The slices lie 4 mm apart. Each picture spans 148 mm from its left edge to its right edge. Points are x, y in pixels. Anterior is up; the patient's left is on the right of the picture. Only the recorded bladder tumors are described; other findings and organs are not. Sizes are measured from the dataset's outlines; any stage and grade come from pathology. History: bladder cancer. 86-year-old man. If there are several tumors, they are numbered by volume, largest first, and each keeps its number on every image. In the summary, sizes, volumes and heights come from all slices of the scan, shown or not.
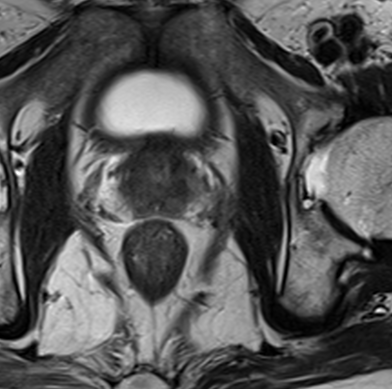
Bladder MRI: 18 axial T2-weighted images, ordered from inferior to superior.
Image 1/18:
This image lies below the recorded tumor.
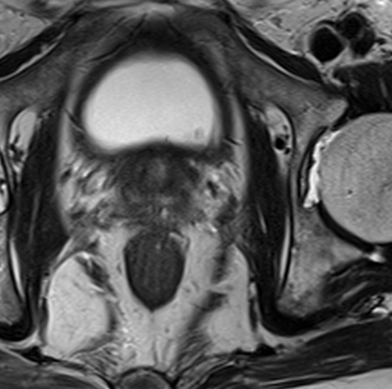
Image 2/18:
There is a tumor on the patient's left, 5 x 4 mm on this image. This slice lies below its largest section. Position: tumor (199, 131).
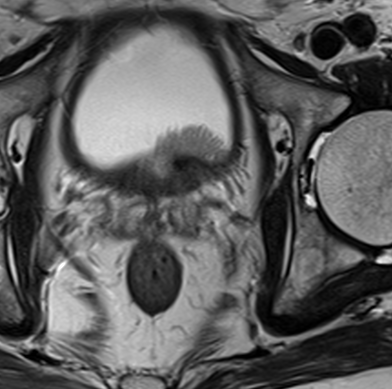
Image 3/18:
A tumor on the patient's left measures 3.0 x 1.9 cm in this plane. Its largest section is on another slice. Position: tumor (200, 140).
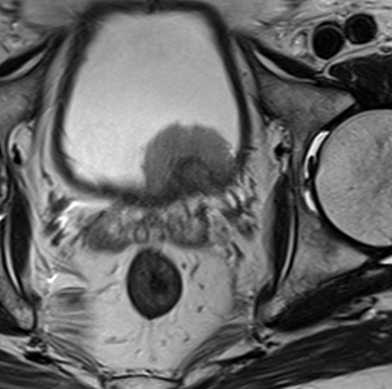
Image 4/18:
A tumor measures 3.7 x 2.7 cm in this plane. Position: tumor (175, 146).
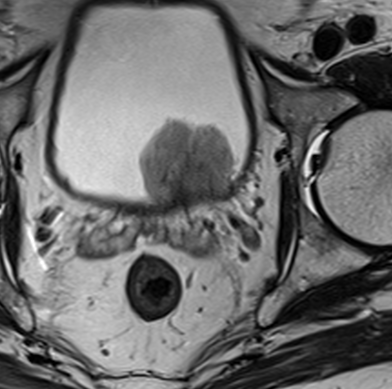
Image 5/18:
A tumor measures 3.9 x 3.7 cm in this plane. Position: tumor (180, 160).
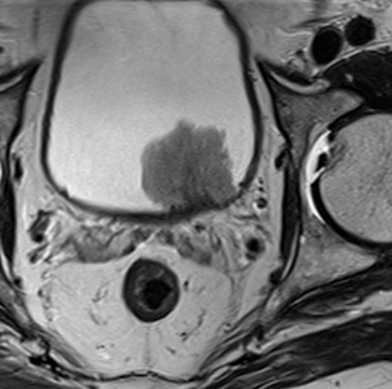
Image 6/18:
There is a tumor on the patient's left, 4.0 x 3.7 cm on this image. Position: tumor (191, 164).
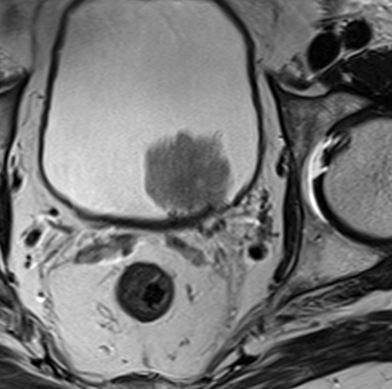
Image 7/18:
A tumor is seen on the patient's left; it measures 3.9 x 3.9 cm on this slice. Position: tumor (188, 173).
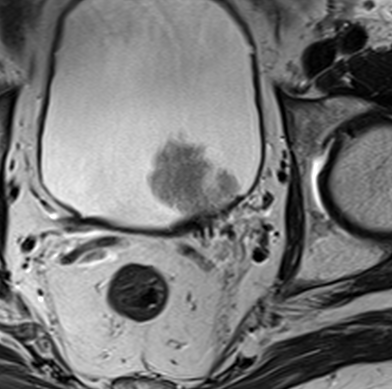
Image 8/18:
A tumor on the patient's left measures 3.8 x 3.2 cm in this plane. Position: tumor (175, 179).
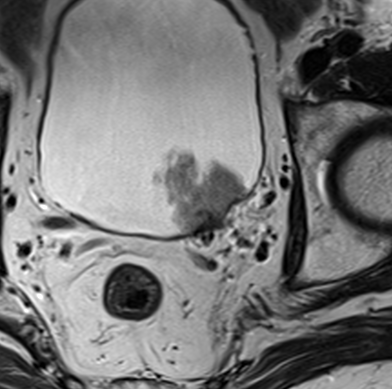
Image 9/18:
There is a tumor to the patient's left of the midline, 3.7 x 3.3 cm on this image. Position: tumor (199, 199).
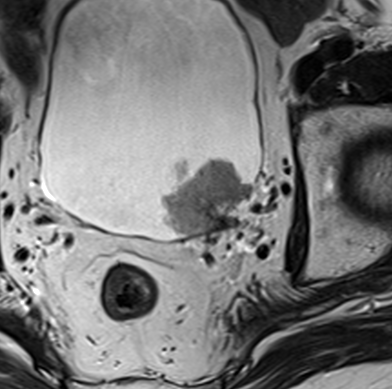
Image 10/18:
A tumor on the patient's left measures 3.7 x 3.1 cm in this plane. Position: tumor (211, 191).
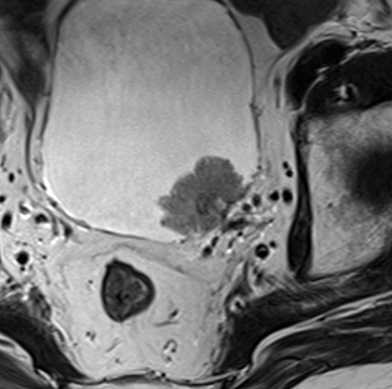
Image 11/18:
A tumor is seen on the patient's left; it measures 3.8 x 2.6 cm on this slice. Position: tumor (197, 199).
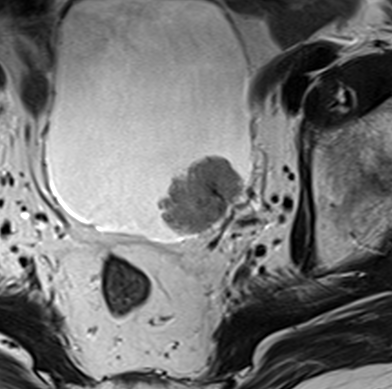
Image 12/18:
There is a tumor to the patient's left of the midline, 3.6 x 2.7 cm on this image. Position: tumor (197, 199).
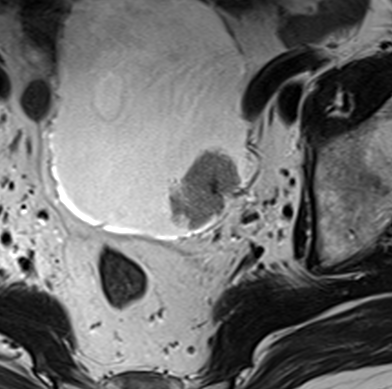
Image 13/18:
There is a tumor to the patient's left of the midline, 3.5 x 2.5 cm on this image. Position: tumor (210, 182).
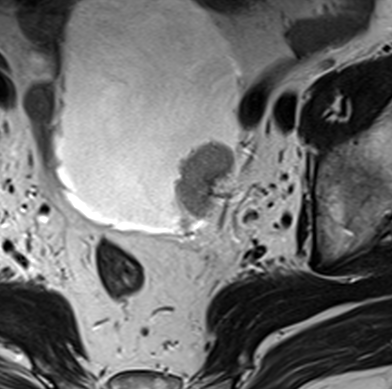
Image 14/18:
There is a tumor to the patient's left of the midline, 3.9 x 1.9 cm on this image. Position: tumor (193, 190).
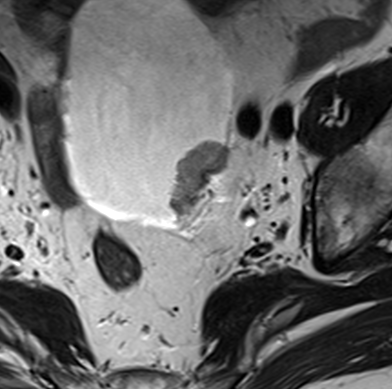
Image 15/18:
A tumor on the patient's left measures 3.7 x 1.8 cm in this plane. It is larger on other slices. Position: tumor (208, 157).
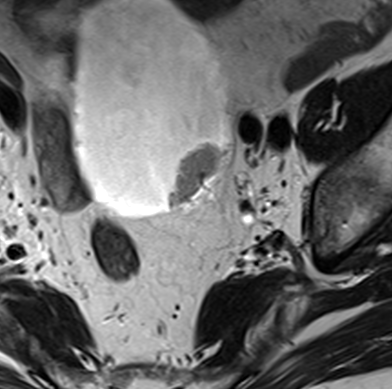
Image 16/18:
A tumor is seen on the patient's left; it measures 3.1 x 1.4 cm on this slice. Its largest section is on another slice. Position: tumor (197, 164).
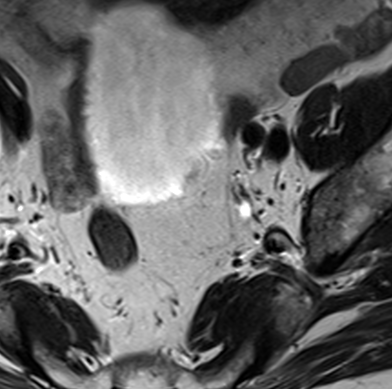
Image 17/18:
A tumor is seen to the patient's left of the midline; it measures 2.0 x 0.6 cm on this slice. This slice lies above its largest section. Position: tumor (190, 173).
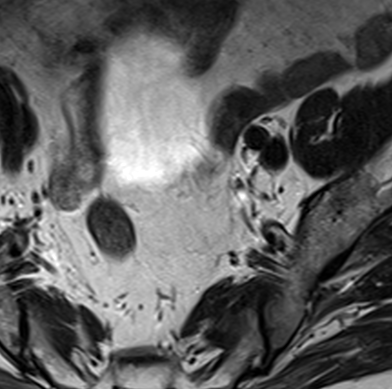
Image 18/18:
This image lies above the recorded tumor.
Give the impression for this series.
- A single bladder tumor is recorded.
- The tumor: 4.0 x 3.7 x 6.5 cm to the patient's left of the midline, about 37 mL; largest cross-section at or near image 6.
- Recorded pathology: non-muscle-invasive, T1.